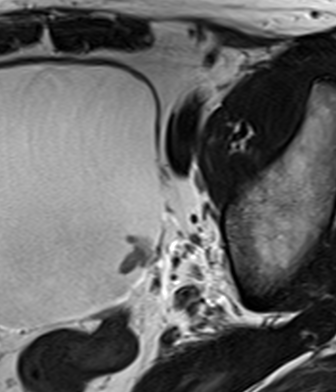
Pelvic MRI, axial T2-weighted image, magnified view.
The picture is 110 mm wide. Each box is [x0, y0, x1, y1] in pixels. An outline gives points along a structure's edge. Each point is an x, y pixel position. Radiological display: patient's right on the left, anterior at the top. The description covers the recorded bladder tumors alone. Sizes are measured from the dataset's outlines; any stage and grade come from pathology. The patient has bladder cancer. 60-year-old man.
There is a bladder tumor on the patient's left, 1.7 x 1.3 cm on this image. Its largest section is on another slice.
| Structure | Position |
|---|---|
| bladder tumor | box [117, 233, 156, 274] |